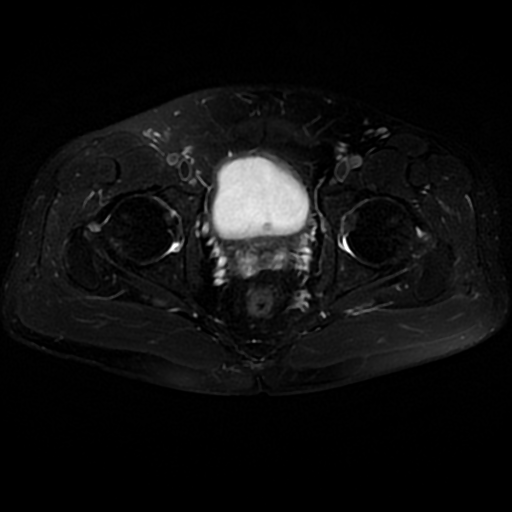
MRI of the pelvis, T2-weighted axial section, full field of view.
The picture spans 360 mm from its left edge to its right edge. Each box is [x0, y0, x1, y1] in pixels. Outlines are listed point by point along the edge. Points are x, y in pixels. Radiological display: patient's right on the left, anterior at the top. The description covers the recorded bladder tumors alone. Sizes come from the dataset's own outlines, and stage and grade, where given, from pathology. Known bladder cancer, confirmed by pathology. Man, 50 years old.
[{"name": "bladder mass", "at": "box [262, 222, 272, 232]"}]
There is a bladder mass, 9 x 8 mm on this image.
Pathology recorded a low-grade, non-muscle-invasive tumor (pTa).